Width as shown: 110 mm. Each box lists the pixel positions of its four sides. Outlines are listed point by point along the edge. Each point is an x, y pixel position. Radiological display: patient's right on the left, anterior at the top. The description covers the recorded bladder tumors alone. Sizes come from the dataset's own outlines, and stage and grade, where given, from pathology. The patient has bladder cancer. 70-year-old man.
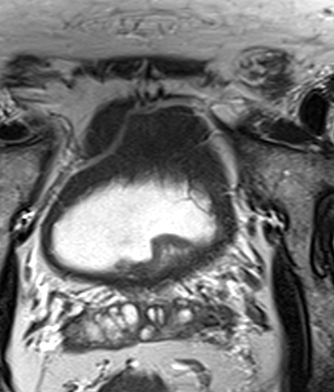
MRI of the bladder, axial T2-weighted image, close-up.
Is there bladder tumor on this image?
A mass measures 20 x 12 mm in this plane.
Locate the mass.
Outline (162, 232) (179, 234) (185, 240) (196, 244) (196, 249) (183, 251) (147, 274) (143, 263) (152, 257) (151, 240).
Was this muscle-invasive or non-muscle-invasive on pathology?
Recorded pathology: non-muscle-invasive, T1.